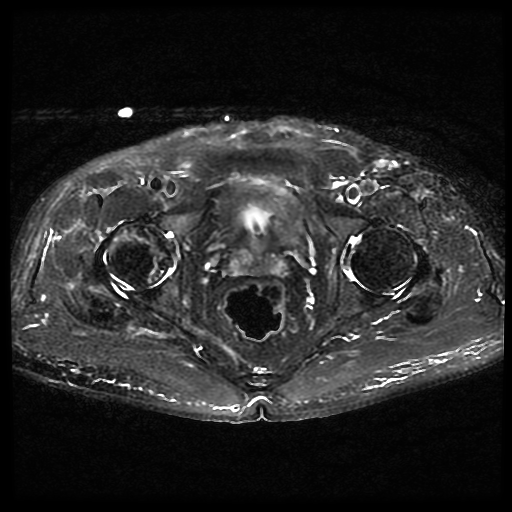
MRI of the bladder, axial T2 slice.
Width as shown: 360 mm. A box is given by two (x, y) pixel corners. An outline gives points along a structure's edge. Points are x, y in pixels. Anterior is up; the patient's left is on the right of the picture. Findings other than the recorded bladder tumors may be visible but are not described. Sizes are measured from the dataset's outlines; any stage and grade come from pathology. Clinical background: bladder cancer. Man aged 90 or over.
A bladder mass to the patient's left of the midline measures 28 x 23 mm in this plane. This slice lies below its largest section.
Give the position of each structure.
The bladder mass is seen at outline (270, 218) (278, 218) (284, 221) (292, 218) (299, 218) (304, 225) (304, 232) (297, 234) (301, 237) (301, 242) (280, 244) (277, 238) (272, 234).